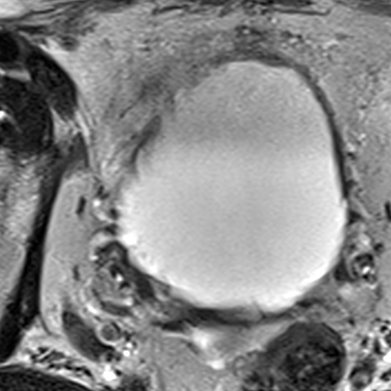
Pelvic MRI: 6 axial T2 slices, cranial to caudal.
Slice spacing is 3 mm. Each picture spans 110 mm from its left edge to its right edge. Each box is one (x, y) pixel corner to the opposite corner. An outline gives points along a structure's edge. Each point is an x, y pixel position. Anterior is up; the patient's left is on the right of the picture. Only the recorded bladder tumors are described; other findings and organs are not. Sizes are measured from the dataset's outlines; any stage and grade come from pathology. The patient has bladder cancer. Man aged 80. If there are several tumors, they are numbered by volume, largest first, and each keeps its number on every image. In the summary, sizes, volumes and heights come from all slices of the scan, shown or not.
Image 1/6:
This image lies above the recorded tumor.
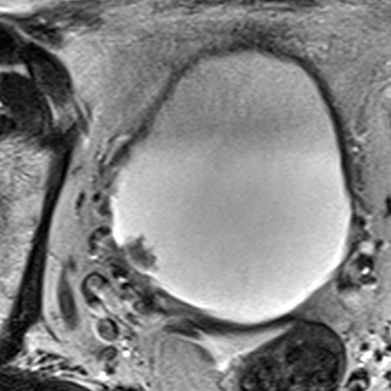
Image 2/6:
A bladder mass is seen to the patient's right of the midline; it measures 1.1 x 0.8 cm on this slice. Position: bladder mass box (125, 234) to (153, 266).
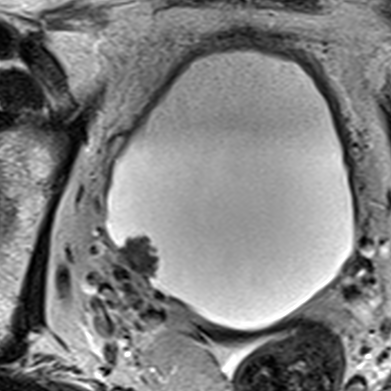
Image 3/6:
There is a bladder mass to the patient's right of the midline, 1.4 x 1.1 cm on this image. Position: bladder mass box (120, 232) to (157, 280).
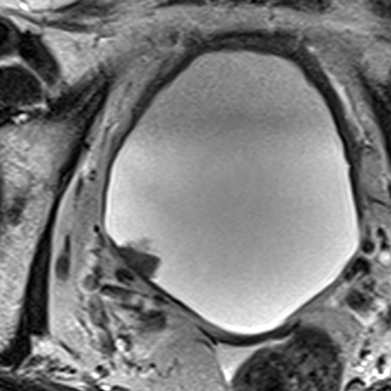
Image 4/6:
A bladder mass on the patient's right measures 1.3 x 0.8 cm in this plane. Position: bladder mass box (120, 238) to (159, 275).
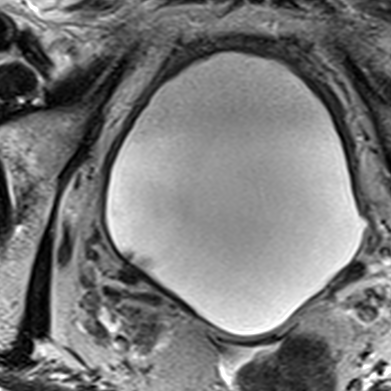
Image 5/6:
There is a bladder mass on the patient's right, 9 x 4 mm on this image. It is larger on other slices. Position: bladder mass outline 132,250 141,252 150,259 152,266 150,272 134,259 132,261 125,257.
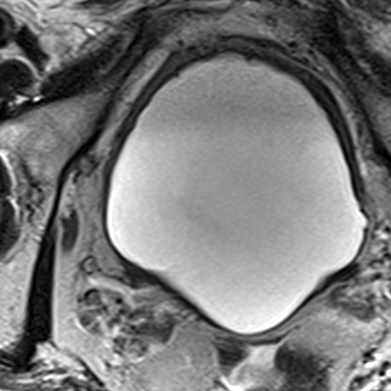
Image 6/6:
This image lies below the recorded tumor.
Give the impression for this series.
- There is one recorded bladder tumor.
- The tumor: 1.4 x 1.1 x 1.2 cm to the patient's right of the midline; largest cross-section at or near image 3.
- On pathology this was muscle-invasive (T2, invading muscle) and low grade.